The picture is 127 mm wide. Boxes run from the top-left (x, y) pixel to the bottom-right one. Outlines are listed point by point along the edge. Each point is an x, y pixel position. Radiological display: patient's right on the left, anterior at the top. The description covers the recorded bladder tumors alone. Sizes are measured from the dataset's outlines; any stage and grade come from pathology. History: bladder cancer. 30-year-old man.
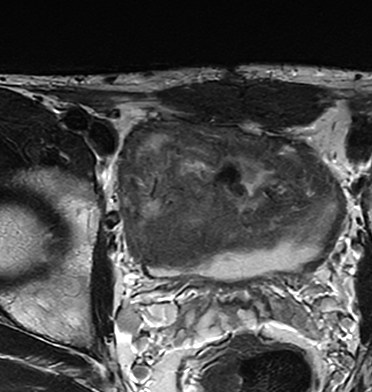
MRI of the bladder, axial T2-weighted image, magnified view.
A bladder tumor to the patient's right of the midline measures 34 x 28 mm in this plane.
Structures:
- Bladder tumor: box (145, 172) to (236, 261)
Pathology recorded a high-grade, muscle-invasive tumor (pT3).